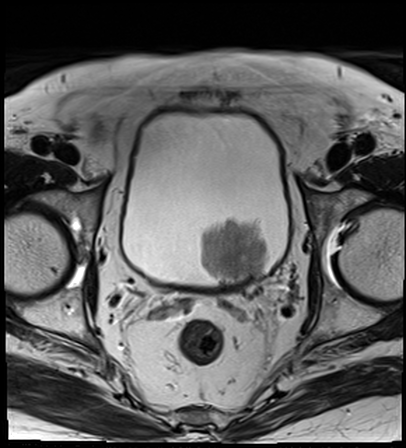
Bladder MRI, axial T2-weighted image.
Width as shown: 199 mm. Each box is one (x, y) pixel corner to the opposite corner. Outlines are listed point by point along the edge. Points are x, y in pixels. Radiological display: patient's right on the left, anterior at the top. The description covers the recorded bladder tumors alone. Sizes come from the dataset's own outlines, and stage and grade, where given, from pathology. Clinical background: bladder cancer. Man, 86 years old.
The bladder mass is seen at box (200, 217) to (271, 283).
There is a bladder mass to the patient's left of the midline, 3.9 x 3.9 cm on this image.
On pathology this was non-muscle-invasive (T1, invading subepithelial connective tissue) and high grade.